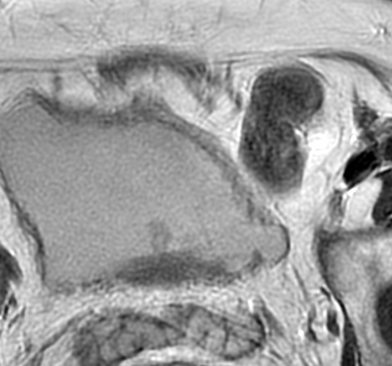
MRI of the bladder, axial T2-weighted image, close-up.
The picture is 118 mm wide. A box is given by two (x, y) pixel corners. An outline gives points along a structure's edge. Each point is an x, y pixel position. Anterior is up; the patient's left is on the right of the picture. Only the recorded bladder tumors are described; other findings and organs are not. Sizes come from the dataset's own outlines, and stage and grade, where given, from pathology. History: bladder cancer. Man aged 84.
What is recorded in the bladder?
A tumor measures 23 x 11 mm in this plane.
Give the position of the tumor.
Box (147, 211)-(213, 258).
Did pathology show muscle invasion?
Pathology: non-muscle-invasive bladder cancer, pT1, high grade.